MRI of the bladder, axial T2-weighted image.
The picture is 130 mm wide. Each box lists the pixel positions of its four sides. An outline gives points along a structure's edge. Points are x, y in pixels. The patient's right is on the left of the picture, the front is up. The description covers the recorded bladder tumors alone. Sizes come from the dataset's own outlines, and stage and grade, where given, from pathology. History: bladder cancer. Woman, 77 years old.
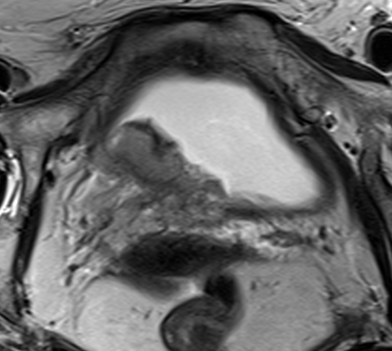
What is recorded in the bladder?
A bladder tumor is seen; it measures 52 x 19 mm on this slice.
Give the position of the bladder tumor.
Outline (134, 119) (153, 119) (175, 140) (187, 157) (196, 158) (215, 173) (226, 192) (241, 200) (247, 207) (222, 205) (198, 187) (179, 187) (170, 179) (147, 177) (125, 155) (111, 149) (110, 134) (119, 125).
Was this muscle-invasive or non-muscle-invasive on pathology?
Pathology: muscle-invasive bladder cancer, pT2, high grade.